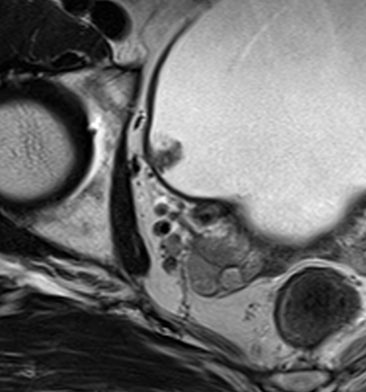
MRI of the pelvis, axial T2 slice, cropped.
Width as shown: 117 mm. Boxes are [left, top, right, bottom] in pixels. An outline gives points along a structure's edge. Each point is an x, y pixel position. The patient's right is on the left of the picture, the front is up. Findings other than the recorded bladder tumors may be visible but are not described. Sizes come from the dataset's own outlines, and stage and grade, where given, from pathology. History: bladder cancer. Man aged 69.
Positions:
- Bladder mass: outline 176,139 182,141 184,145 182,162 172,170 164,172 157,166 151,151 155,147 164,147
A bladder mass is seen to the patient's right of the midline; it measures 1.2 x 1.1 cm on this slice. It is larger on other slices.